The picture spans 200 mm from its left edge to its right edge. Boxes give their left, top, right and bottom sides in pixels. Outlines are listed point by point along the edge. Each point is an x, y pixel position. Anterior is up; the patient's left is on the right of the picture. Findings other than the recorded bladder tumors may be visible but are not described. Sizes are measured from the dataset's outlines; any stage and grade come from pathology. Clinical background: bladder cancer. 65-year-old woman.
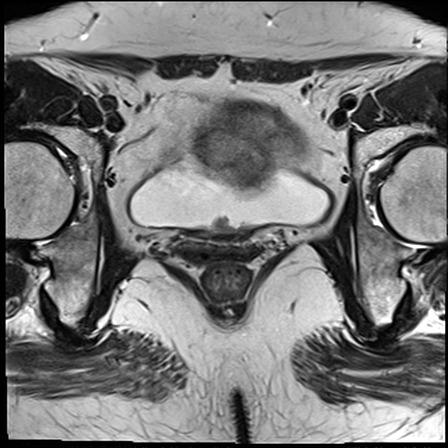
MRI of the bladder, T2-weighted oblique axial section.
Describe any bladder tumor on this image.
A tumor is seen; it measures 21 x 9 mm on this slice.
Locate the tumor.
Box left=206, top=216, right=251, bottom=231.
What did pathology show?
Recorded pathology: non-muscle-invasive, T1.